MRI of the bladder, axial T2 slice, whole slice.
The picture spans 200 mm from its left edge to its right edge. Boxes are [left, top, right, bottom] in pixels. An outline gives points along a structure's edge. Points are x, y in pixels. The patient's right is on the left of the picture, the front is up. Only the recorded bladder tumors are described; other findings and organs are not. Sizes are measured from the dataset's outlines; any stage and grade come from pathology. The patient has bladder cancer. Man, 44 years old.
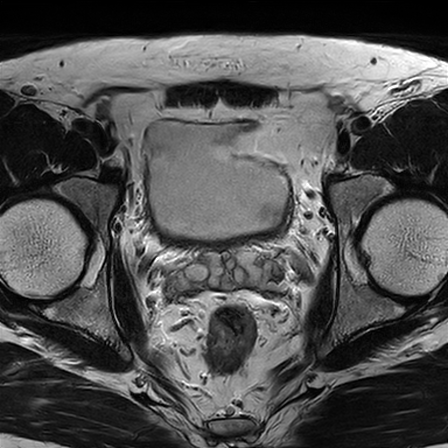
A tumor is seen on the patient's left; it measures 1.3 x 1.2 cm on this slice.
The tumor lies at outline 261,202 282,203 280,219 277,222 260,221 258,218 258,211 259,203.
On pathology this was non-muscle-invasive (Ta, non-invasive papillary carcinoma) and low grade.